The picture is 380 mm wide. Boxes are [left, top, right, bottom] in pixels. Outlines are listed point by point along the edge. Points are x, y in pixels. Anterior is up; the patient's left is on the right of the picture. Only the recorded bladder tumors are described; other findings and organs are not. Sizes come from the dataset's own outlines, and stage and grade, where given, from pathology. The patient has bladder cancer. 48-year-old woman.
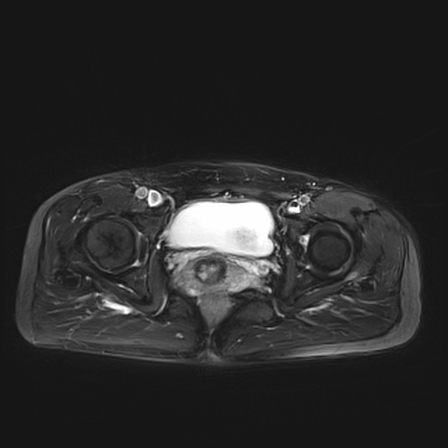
Bladder MRI, axial T2 slice, full field of view.
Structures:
- Mass: outline 234,227 249,227 252,228 259,235 259,241 263,248 263,251 262,252 252,252 251,251 238,249 226,241 224,234
There is a mass on the patient's left, 3.7 x 2.2 cm on this image.
Pathology recorded a high-grade, muscle-invasive tumor (pT2).